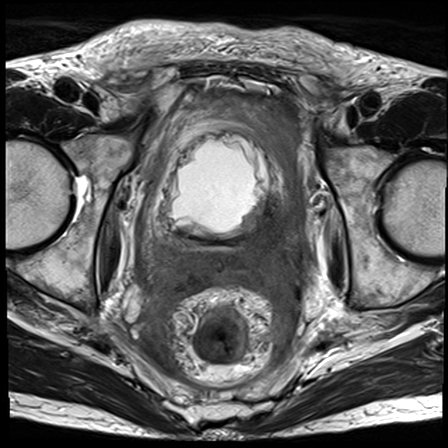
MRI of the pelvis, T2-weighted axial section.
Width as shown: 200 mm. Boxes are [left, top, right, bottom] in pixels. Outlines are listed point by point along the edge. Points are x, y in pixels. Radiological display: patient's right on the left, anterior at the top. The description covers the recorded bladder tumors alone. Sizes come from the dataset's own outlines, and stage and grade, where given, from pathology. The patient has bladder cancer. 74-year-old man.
The bladder tumor occupies outline 266,191 269,191 270,193 266,207 263,210 263,216 248,231 242,234 240,230 240,220 242,214.
There is a bladder tumor, 23 x 9 mm on this image. This slice lies below its largest section.